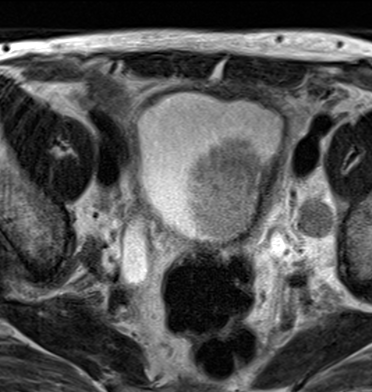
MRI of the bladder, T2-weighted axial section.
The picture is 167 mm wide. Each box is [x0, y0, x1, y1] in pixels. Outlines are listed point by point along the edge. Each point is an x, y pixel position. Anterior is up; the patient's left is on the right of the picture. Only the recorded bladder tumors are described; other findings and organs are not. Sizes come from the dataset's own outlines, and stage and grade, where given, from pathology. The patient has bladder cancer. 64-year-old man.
Findings: A bladder mass measures 5.0 x 3.6 cm in this plane.
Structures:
- Bladder mass: outline 227,137 248,139 256,155 272,163 272,176 261,185 254,217 243,234 202,240 192,223 185,180 195,159
Recorded pathology: muscle-invasive, T3.